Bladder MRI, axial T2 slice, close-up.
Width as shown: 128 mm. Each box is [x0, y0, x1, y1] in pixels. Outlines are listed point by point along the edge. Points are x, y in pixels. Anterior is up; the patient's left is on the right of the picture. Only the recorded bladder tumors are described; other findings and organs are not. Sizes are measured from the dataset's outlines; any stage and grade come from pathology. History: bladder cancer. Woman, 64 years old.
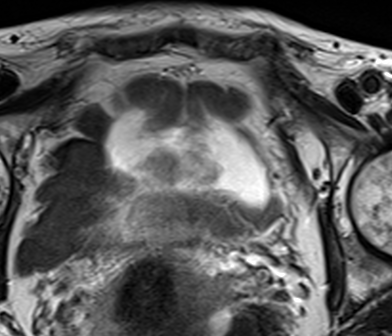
Findings: A mass measures 33 x 20 mm in this plane.
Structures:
- Mass: outline 190,128 207,136 213,144 213,159 226,169 216,186 176,186 128,172 136,157
Pathology recorded a low-grade, non-muscle-invasive tumor (pTa).